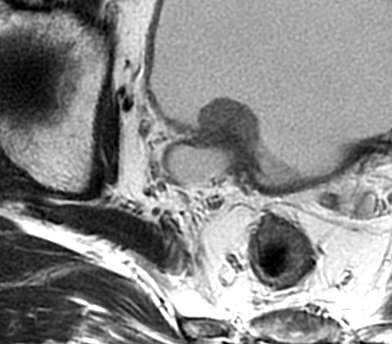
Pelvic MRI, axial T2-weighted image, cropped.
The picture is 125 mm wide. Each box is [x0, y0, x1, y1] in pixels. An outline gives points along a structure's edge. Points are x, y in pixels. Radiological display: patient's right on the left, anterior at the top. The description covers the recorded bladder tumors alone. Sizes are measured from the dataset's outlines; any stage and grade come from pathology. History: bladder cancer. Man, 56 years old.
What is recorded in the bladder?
There is a bladder mass to the patient's right of the midline, 24 x 22 mm on this image.
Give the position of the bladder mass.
Box [195, 97, 260, 162].
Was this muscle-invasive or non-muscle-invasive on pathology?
On pathology this was muscle-invasive (T2, invading muscle) and high grade.